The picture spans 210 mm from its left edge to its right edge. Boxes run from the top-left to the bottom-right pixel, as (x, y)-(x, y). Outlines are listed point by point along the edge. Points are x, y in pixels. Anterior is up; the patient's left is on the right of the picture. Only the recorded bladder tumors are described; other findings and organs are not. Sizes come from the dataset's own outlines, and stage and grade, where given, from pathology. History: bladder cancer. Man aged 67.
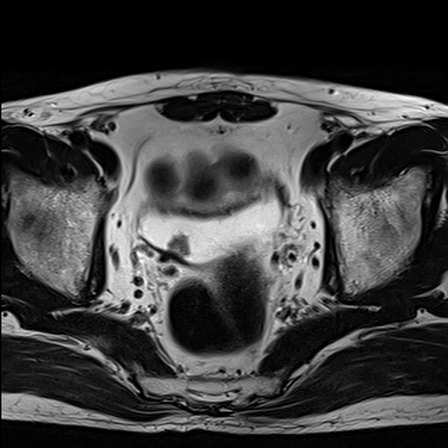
MRI of the bladder, T2-weighted axial section, whole slice.
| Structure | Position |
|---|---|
| tumor | outline (178, 231) (186, 237) (186, 244) (189, 245) (191, 251) (188, 255) (179, 255) (172, 249) (167, 249) (167, 241) |
There is a tumor to the patient's right of the midline, 13 x 11 mm on this image.
On pathology this was non-muscle-invasive (Ta, non-invasive papillary carcinoma) and low grade.